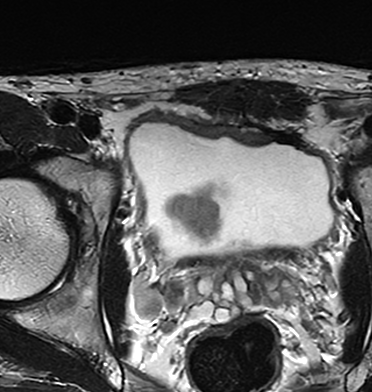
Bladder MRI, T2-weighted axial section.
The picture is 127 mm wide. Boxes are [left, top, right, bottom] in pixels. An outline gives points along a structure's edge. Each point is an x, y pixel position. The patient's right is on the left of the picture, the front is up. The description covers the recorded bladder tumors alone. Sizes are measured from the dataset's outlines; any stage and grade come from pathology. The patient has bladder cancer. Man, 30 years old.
There is a bladder mass, 2.1 x 1.4 cm on this image. It is larger on other slices.
The bladder mass lies at box [164, 192, 220, 242].